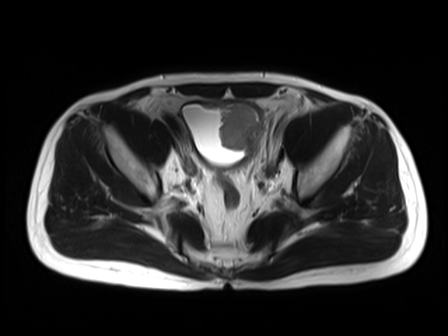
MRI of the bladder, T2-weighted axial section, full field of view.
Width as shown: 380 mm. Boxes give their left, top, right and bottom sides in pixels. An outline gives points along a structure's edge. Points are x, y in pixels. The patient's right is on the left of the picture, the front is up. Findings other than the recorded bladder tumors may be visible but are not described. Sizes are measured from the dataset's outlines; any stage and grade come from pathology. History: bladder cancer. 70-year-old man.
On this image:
- Tumor area 1: box left=220, top=105, right=261, bottom=149
- Tumor area 2: box left=202, top=101, right=227, bottom=107
Two tumor areas are recorded; sizes are in this plane. Area 1: 41 x 37 mm. Area 2: 23 x 8 mm.
Pathology result: pT2, invading muscle; high grade.